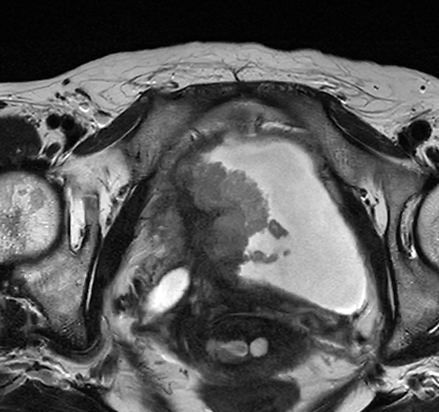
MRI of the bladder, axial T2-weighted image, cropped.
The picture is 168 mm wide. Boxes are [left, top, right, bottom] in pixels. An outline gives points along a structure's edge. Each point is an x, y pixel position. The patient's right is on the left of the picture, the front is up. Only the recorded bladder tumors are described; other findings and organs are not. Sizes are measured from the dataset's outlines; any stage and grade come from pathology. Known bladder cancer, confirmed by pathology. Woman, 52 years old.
Findings: A bladder mass measures 58 x 50 mm in this plane.
Structures:
- Bladder mass: box [144, 162, 288, 283]
On pathology this was muscle-invasive (T2, invading muscle) and high grade.